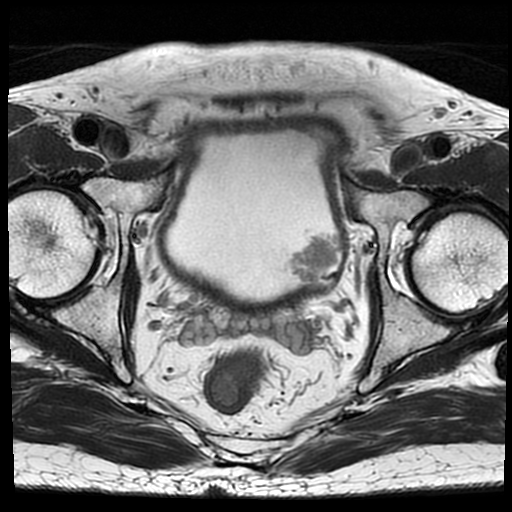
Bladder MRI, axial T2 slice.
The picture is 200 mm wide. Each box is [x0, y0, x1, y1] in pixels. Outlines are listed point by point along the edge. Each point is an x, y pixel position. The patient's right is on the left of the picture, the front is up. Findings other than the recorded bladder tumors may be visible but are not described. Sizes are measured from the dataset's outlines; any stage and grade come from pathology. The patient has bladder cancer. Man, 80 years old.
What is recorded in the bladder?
There is a tumor on the patient's left, 2.6 x 1.8 cm on this image. Its largest section is on another slice.
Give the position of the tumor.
Box [284, 231, 342, 280].